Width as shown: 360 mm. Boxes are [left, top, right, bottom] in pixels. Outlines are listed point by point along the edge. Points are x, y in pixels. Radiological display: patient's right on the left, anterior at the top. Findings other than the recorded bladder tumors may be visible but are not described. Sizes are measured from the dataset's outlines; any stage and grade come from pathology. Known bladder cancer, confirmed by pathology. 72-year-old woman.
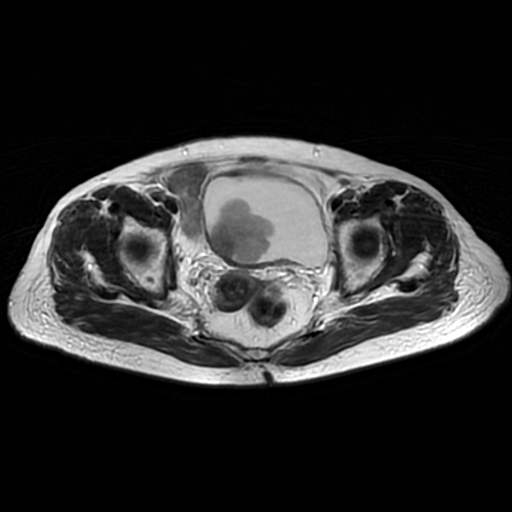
Pelvic MRI, axial T2 slice, full field of view.
Findings: A tumor is seen; it measures 48 x 47 mm on this slice.
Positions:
- Tumor: outline 234,198 243,198 250,204 253,214 275,227 275,232 267,237 270,244 252,263 238,262 234,253 231,258 212,246 211,231 218,212
Pathology recorded a high-grade, muscle-invasive tumor (pT2).